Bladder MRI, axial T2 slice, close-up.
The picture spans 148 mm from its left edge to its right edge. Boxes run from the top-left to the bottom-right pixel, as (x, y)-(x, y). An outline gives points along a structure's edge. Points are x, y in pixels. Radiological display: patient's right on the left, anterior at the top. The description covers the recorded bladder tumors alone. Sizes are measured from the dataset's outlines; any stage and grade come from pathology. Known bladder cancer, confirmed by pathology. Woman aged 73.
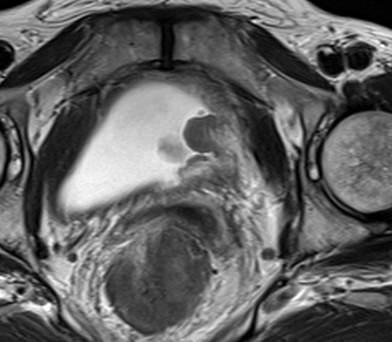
There are two recorded tumor areas on this image, sized in this plane. Area 1: 26 x 19 mm on the patient's left. Area 2: 22 x 15 mm.
Tumor area 1 is seen at box (183, 108)-(238, 168).
Tumor area 2 occupies box (158, 133)-(212, 180).
Pathology, the same for each: non-muscle-invasive, pTa, high grade.